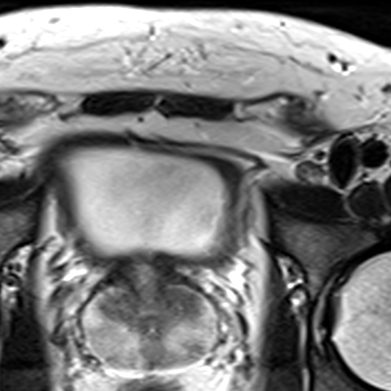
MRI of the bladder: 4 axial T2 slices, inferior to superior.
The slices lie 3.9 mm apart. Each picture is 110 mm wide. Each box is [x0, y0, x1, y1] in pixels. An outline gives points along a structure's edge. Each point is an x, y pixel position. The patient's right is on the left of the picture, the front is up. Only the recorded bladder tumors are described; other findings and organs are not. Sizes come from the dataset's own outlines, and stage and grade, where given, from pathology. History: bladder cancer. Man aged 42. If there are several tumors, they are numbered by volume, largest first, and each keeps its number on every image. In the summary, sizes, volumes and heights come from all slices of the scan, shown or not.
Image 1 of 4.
This image lies below the recorded tumor.
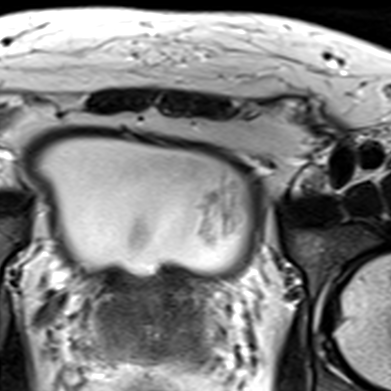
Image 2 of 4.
There is a bladder mass on the patient's left, 2.4 x 1.8 cm on this image. Position: bladder mass box [196, 169, 253, 248].
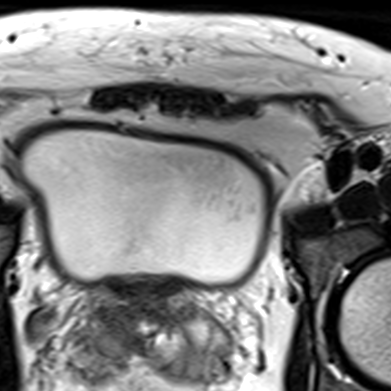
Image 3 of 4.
There is a bladder mass on the patient's left, 1.6 x 1.4 cm on this image. Position: bladder mass box [205, 178, 257, 222].
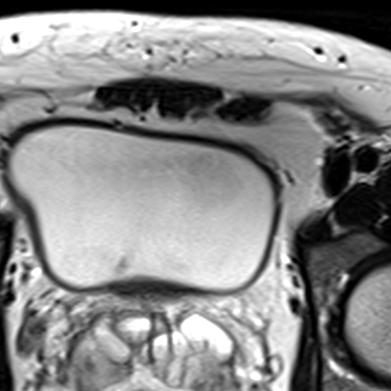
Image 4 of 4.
The slice passes just above the recorded tumor.
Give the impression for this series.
A single bladder tumor is recorded. The tumor: 2.4 x 1.8 cm to the patient's left of the midline; largest cross-section at or near image 2. Pathology: non-muscle-invasive bladder cancer, pTa, low grade.